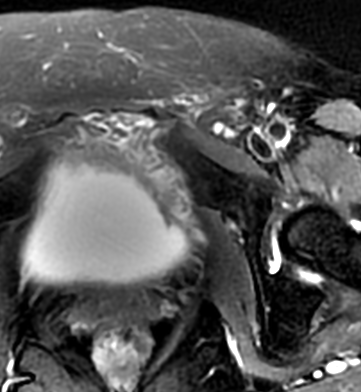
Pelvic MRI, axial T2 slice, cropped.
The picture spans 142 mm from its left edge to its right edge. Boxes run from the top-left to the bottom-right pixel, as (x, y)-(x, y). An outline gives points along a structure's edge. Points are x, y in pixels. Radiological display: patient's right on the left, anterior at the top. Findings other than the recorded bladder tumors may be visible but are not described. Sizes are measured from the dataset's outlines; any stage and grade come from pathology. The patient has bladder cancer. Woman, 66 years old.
There is a mass to the patient's left of the midline, 3.1 x 1.3 cm on this image. Its largest section is on another slice.
The mass is seen at outline (129, 152) (138, 156) (143, 161) (147, 161) (167, 179) (177, 185) (174, 199) (174, 215) (163, 217) (160, 215) (160, 210) (154, 201) (152, 186) (145, 177) (143, 167).